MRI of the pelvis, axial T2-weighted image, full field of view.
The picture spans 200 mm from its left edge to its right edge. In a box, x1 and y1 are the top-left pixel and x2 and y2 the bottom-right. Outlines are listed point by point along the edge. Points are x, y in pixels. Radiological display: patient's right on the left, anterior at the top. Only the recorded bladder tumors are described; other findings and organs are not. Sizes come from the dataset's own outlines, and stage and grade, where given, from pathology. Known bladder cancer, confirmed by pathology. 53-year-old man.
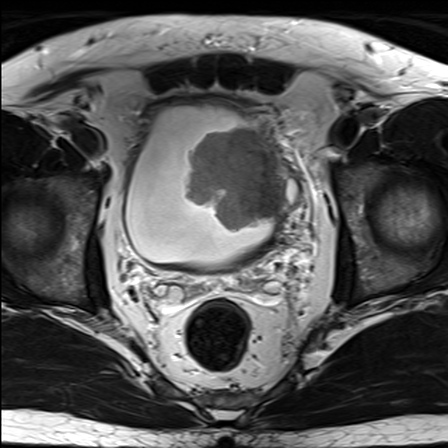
A bladder mass is seen; it measures 48 x 43 mm on this slice.
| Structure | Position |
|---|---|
| bladder mass | box x1=183 y1=126 x2=275 y2=231 |
Pathology result: pT2, invading muscle; high grade.